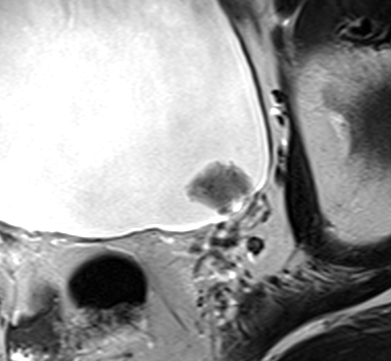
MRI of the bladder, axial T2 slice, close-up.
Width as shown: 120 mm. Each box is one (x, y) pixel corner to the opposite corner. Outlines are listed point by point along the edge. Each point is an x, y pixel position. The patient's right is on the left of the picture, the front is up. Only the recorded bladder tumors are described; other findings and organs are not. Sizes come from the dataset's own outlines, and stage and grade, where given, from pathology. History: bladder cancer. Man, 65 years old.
Findings: There is a bladder mass to the patient's left of the midline, 2.2 x 1.8 cm on this image.
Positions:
- Bladder mass: outline 207,162 233,164 252,182 248,203 235,201 231,213 219,213 188,201 184,186
Pathology: non-muscle-invasive bladder cancer, pT1, high grade.